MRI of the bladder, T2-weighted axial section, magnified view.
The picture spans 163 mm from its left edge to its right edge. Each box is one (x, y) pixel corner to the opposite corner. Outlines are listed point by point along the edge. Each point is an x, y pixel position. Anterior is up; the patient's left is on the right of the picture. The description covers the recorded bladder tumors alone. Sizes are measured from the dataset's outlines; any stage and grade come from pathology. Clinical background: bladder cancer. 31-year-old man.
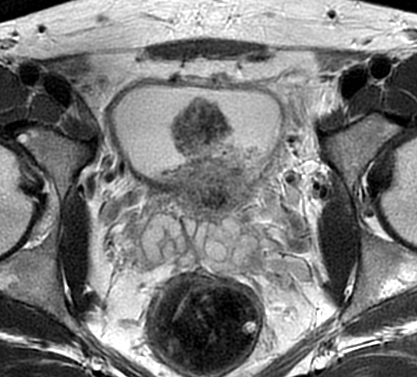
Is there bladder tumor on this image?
A mass is seen; it measures 47 x 40 mm on this slice.
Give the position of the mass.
Outline 195,99 214,102 234,126 233,147 253,148 257,152 253,187 245,204 236,209 217,214 196,211 177,201 156,177 159,168 183,156 170,139 170,129 182,106.
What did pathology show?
Pathology recorded a high-grade, muscle-invasive tumor (pT4).